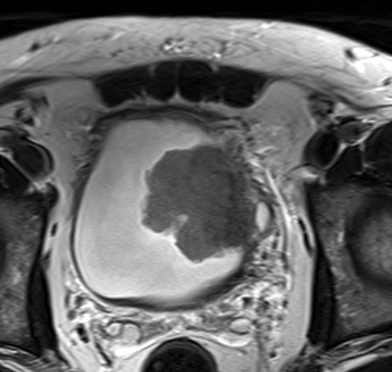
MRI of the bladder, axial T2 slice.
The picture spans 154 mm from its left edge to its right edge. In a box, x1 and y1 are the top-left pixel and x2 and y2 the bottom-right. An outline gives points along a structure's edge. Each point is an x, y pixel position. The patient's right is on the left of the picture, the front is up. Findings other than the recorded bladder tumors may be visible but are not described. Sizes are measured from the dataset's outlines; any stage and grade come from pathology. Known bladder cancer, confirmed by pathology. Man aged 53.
There is a bladder tumor, 48 x 43 mm on this image.
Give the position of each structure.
The bladder tumor is seen at box x1=140 y1=143 x2=243 y2=262.
Pathology recorded a high-grade, muscle-invasive tumor (pT2).